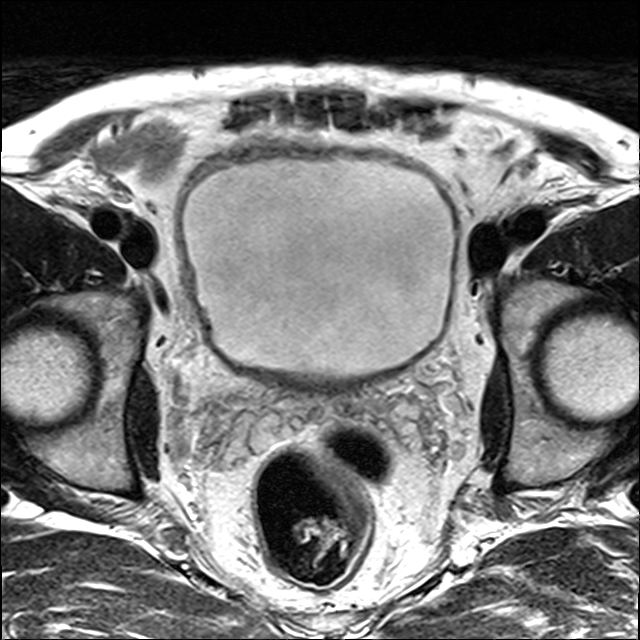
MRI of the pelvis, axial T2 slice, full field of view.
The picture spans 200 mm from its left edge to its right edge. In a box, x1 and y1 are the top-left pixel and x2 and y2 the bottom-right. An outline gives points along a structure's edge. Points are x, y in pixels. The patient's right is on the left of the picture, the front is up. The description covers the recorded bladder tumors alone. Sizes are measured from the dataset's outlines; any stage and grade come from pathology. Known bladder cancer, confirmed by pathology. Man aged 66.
A bladder mass to the patient's right of the midline measures 27 x 7 mm in this plane. Its largest section is on another slice.
Structures:
- Bladder mass: outline 183,258 193,267 196,297 205,309 212,329 202,341 199,318 179,278 179,268